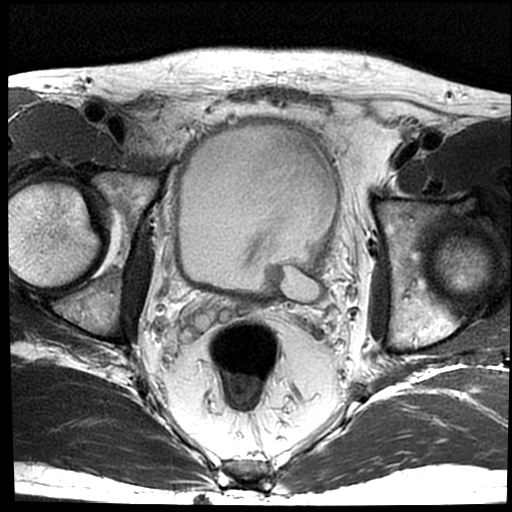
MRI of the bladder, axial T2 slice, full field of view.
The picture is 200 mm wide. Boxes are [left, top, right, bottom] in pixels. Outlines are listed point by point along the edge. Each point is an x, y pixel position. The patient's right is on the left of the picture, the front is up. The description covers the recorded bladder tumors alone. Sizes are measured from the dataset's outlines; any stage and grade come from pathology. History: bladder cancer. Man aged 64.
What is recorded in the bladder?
Two tumor areas are recorded; sizes are in this plane. Area 1: 22 x 8 mm on the patient's left. Area 2: 14 x 9 mm.
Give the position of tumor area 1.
Outline 328,231 329,245 314,259 311,266 303,269 283,263 282,261 286,258 294,258 297,261 305,259 309,253 309,246.
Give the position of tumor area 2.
Box [259, 265, 282, 296].
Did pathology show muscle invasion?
Recorded pathology: muscle-invasive, T2.